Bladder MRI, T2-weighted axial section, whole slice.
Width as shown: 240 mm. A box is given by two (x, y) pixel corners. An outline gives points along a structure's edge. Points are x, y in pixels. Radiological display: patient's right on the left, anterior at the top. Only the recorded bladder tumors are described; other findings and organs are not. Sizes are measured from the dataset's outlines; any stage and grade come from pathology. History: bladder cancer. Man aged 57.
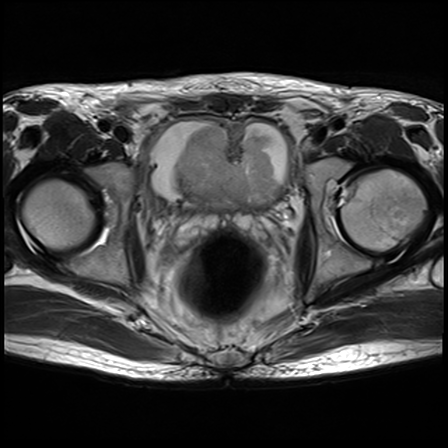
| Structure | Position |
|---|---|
| bladder tumor | outline (196, 116) (223, 122) (262, 119) (245, 126) (244, 136) (270, 137) (263, 149) (284, 191) (269, 200) (234, 209) (188, 202) (177, 192) (172, 172) (186, 139) (207, 125) |
A bladder tumor is seen; it measures 6.2 x 6.0 cm on this slice.
On pathology this was muscle-invasive (T2, invading muscle) and low grade.